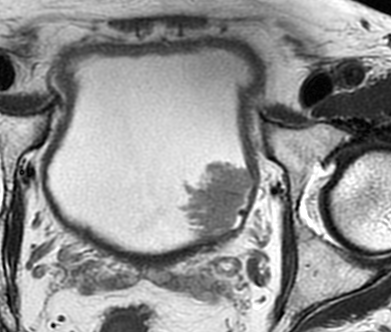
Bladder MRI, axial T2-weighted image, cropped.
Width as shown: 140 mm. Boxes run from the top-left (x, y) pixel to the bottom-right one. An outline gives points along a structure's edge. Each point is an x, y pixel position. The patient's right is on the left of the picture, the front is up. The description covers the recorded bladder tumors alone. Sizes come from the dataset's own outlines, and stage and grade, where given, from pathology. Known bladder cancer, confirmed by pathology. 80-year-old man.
A bladder mass to the patient's left of the midline measures 3.1 x 2.5 cm in this plane.
The bladder mass is seen at outline 208,160 244,166 253,185 246,205 234,216 231,231 195,234 184,227 174,206 184,198 184,182 192,181.
On pathology this was non-muscle-invasive (Ta, non-invasive papillary carcinoma) and low grade.